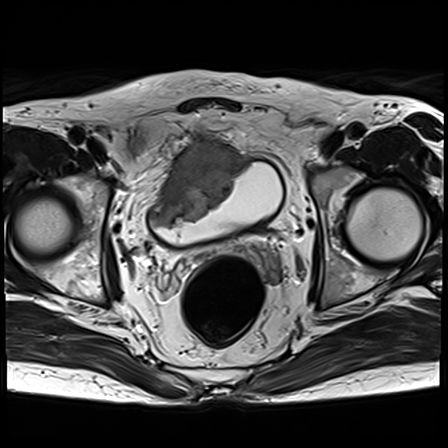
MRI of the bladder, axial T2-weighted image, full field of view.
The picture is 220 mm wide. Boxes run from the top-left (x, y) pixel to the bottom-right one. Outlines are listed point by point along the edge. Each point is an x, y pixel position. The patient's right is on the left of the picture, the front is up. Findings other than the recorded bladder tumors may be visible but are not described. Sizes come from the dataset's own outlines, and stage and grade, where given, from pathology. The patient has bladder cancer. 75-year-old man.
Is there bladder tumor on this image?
A mass is seen; it measures 6.0 x 3.6 cm on this slice.
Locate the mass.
Outline 199,135 240,144 251,154 252,165 212,212 193,223 161,227 149,217 153,198 174,153.
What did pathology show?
Pathology: muscle-invasive bladder cancer, pT3, high grade.